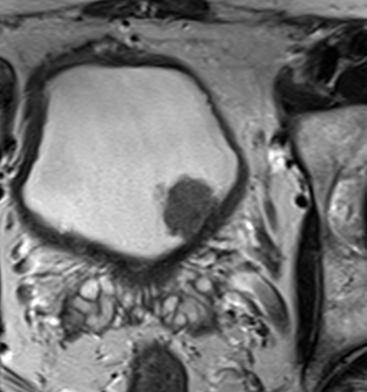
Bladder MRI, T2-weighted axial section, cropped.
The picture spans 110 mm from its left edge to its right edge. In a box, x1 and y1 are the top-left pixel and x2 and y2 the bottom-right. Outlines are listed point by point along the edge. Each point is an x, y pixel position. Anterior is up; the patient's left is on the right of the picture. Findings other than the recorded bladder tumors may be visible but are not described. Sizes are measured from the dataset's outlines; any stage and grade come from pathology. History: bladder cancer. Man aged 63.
Findings: A mass measures 2.1 x 2.0 cm in this plane.
On this image:
- Mass: outline 180,172 201,178 218,197 189,241 168,234 161,222 161,205 151,197 157,180 161,178 168,186
Pathology recorded a high-grade, non-muscle-invasive tumor (pT1).